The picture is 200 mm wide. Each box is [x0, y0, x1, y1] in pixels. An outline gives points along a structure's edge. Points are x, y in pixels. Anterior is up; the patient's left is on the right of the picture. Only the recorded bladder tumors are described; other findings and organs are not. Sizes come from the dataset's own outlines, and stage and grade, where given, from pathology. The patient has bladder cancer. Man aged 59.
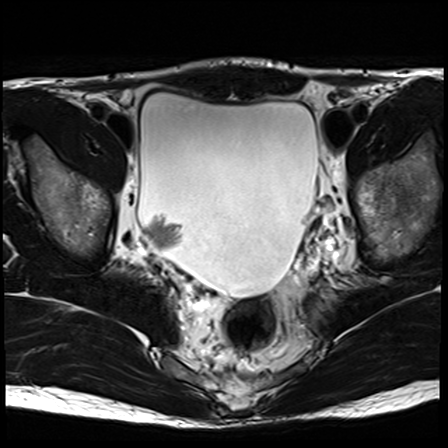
MRI of the bladder, axial T2 slice, whole slice.
A bladder mass on the patient's right measures 19 x 17 mm in this plane.
Bladder mass: outline 160,213 165,214 164,221 167,224 178,224 182,227 179,233 182,240 161,251 156,248 143,230 150,223 151,217.
Pathology recorded a low-grade, non-muscle-invasive tumor (pT1).